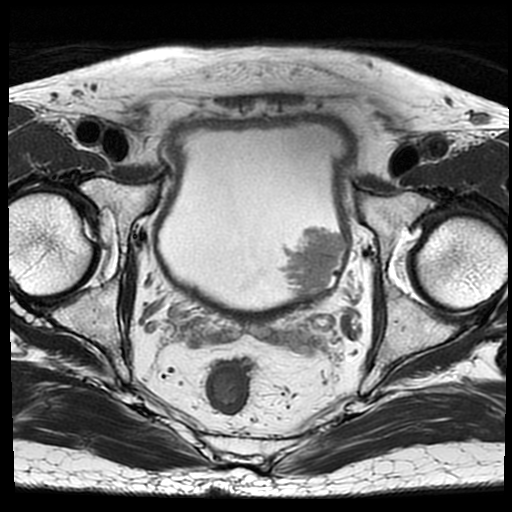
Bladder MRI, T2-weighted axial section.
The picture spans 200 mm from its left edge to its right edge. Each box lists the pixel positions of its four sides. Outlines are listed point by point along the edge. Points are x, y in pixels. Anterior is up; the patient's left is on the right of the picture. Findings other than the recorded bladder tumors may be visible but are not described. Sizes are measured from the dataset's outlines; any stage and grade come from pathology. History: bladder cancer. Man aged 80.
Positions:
- Bladder tumor: outline (305, 225) (338, 231) (346, 248) (340, 266) (329, 276) (326, 290) (293, 293) (283, 286) (274, 267) (283, 260) (283, 245) (290, 244)
A bladder tumor to the patient's left of the midline measures 3.1 x 2.5 cm in this plane.
Pathology recorded a low-grade, non-muscle-invasive tumor (pTa).